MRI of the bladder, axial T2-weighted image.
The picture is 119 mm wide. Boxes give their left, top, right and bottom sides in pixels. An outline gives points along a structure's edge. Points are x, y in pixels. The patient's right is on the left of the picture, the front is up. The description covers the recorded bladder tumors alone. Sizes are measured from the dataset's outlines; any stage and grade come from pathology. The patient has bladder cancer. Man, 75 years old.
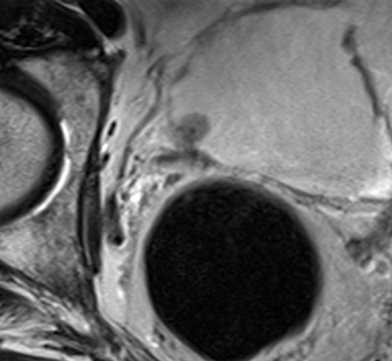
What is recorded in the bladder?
A mass on the patient's right measures 12 x 12 mm in this plane.
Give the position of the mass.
Box left=172, top=113, right=210, bottom=149.
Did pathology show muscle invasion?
Pathology: non-muscle-invasive bladder cancer, pTa, high grade.